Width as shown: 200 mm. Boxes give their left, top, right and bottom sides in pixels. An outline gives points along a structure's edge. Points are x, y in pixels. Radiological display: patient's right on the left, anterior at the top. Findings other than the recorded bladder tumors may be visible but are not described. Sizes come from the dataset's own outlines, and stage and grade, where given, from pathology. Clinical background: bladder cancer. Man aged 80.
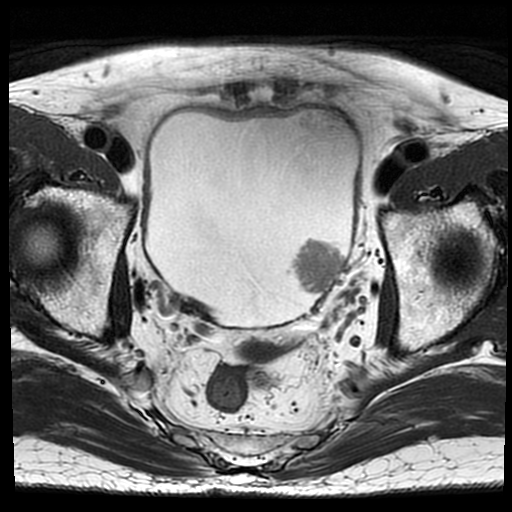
MRI of the pelvis, axial T2-weighted image, full field of view.
A mass is seen on the patient's left; it measures 23 x 23 mm on this slice.
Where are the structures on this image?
The mass lies at box left=292, top=237, right=347, bottom=294.
Recorded pathology: non-muscle-invasive, Ta.